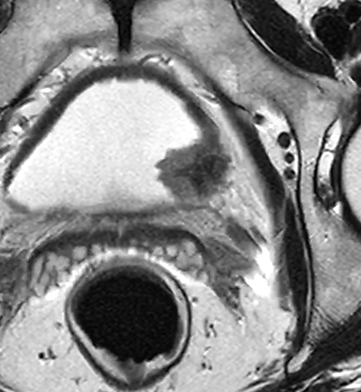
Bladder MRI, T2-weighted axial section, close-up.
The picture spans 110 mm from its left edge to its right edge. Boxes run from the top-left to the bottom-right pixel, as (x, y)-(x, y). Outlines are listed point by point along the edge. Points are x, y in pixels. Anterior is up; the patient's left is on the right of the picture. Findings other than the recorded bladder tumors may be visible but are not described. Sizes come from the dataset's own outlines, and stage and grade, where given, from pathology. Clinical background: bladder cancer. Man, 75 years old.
There is a bladder mass to the patient's left of the midline, 2.1 x 1.8 cm on this image.
The bladder mass lies at outline (200, 136) (214, 153) (213, 177) (198, 201) (174, 200) (157, 184) (155, 162) (168, 146) (188, 145).
On pathology this was muscle-invasive (T2, invading muscle) and high grade.